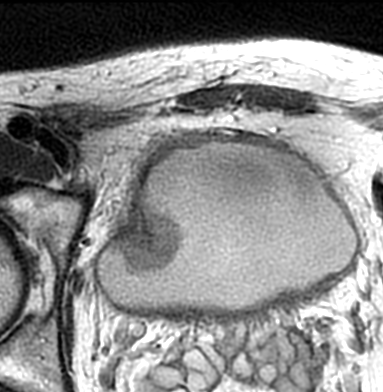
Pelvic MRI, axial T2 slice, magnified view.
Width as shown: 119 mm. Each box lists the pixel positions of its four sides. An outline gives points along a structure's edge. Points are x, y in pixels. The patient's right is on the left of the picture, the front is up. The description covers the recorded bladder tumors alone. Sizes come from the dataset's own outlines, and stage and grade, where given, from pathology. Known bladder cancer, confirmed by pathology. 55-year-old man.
A tumor is seen to the patient's right of the midline; it measures 26 x 22 mm on this slice.
[{"name": "tumor", "at": "outline (134, 191) (149, 198) (179, 226) (174, 255) (166, 263) (139, 273) (127, 271) (119, 242) (110, 241) (129, 221) (129, 199)"}]
Pathology result: pTa, non-invasive papillary carcinoma; high grade.